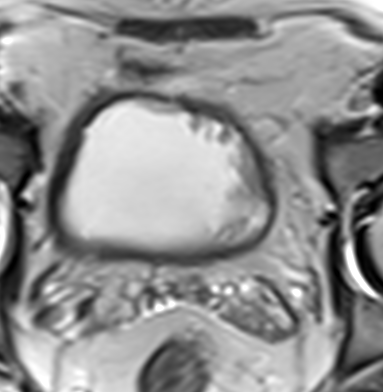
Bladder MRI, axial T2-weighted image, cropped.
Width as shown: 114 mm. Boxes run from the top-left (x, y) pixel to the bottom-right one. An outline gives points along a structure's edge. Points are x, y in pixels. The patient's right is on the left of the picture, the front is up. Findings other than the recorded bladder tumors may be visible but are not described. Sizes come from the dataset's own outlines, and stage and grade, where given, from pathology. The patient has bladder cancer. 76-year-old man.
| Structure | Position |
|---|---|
| bladder tumor | outline 191,118 210,118 214,121 222,121 230,129 234,129 245,145 249,145 249,152 265,179 265,195 245,176 234,172 234,152 237,148 237,137 234,133 222,137 214,125 199,125 195,129 187,129 187,121 |
There is a bladder tumor to the patient's left of the midline, 3.3 x 1.1 cm on this image. This slice lies below its largest section.